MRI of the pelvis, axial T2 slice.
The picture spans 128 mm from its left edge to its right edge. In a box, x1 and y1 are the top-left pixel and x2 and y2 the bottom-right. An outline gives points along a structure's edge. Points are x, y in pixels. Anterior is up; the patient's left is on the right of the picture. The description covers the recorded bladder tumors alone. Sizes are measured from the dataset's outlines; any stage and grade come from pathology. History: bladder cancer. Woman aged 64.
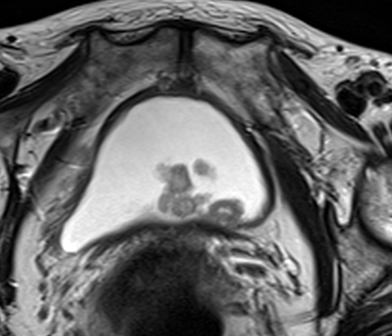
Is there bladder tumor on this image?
There is a bladder tumor, 3.4 x 2.4 cm on this image.
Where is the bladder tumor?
Box x1=149 y1=159 x2=244 y2=225.
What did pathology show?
Pathology result: pTa, non-invasive papillary carcinoma; low grade.